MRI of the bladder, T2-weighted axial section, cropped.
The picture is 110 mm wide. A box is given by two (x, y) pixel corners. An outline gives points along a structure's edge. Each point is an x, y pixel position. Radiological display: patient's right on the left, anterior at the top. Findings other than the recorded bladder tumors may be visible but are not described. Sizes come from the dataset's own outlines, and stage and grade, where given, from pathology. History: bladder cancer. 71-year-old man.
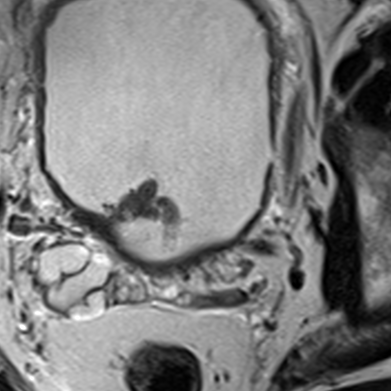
Bladder tumor: box (102, 178)-(184, 226).
A bladder tumor measures 2.4 x 1.6 cm in this plane.
Pathology: non-muscle-invasive bladder cancer, pTa, low grade.